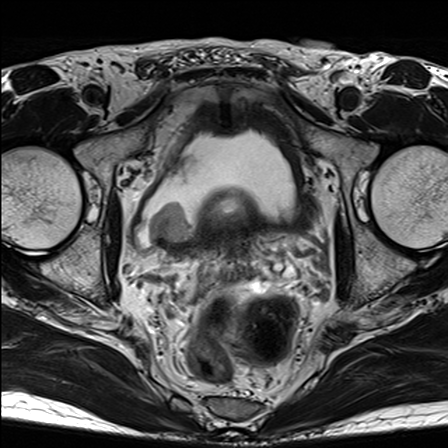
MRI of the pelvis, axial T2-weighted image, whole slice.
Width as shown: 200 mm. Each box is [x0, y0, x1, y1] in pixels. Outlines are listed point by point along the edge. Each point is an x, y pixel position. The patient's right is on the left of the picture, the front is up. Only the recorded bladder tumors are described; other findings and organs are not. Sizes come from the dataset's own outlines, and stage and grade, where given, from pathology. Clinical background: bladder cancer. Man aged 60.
The bladder tumor is seen at outline 172,200 181,206 184,217 191,224 188,230 191,237 179,242 167,241 161,237 151,244 149,238 149,221 163,206.
A bladder tumor is seen on the patient's right; it measures 2.2 x 2.0 cm on this slice.
On pathology this was non-muscle-invasive (T1, invading subepithelial connective tissue) and high grade.